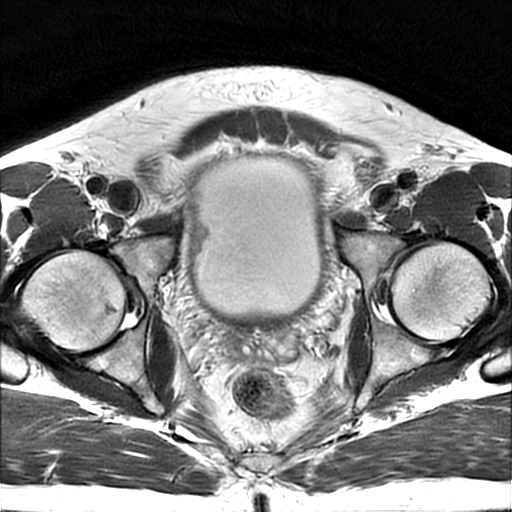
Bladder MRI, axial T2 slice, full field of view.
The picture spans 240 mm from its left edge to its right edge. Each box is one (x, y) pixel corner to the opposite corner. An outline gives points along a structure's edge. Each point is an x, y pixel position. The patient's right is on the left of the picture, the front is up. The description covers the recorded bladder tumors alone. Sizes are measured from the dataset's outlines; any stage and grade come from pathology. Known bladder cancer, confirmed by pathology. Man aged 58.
The bladder tumor lies at outline 197,207 198,216 207,228 207,238 205,244 198,252 195,263 192,266 190,234 194,221 195,208.
A bladder tumor is seen to the patient's right of the midline; it measures 28 x 9 mm on this slice. It is larger on other slices.